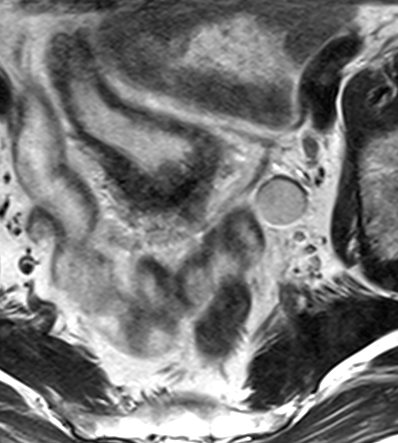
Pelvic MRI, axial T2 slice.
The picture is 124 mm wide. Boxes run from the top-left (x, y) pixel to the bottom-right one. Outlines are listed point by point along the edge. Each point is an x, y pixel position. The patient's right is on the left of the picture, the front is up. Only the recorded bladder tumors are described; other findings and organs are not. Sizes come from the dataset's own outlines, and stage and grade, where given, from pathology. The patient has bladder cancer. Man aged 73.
A mass is seen; it measures 19 x 11 mm on this slice. This slice lies above its largest section.
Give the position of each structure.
The mass occupies outline 194,152 203,153 208,157 208,167 203,176 188,183 178,193 169,195 160,193 155,178 157,168 172,159 179,165 188,154.